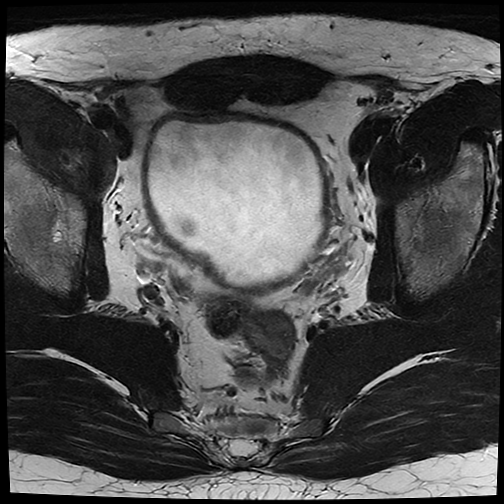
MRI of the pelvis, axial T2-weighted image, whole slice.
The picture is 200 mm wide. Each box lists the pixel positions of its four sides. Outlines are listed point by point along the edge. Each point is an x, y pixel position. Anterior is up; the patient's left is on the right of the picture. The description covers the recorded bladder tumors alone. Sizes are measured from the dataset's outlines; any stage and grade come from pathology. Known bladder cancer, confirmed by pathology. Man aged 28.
Findings: There is a bladder tumor to the patient's right of the midline, 1.1 x 0.9 cm on this image. Its largest section is on another slice.
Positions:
- Bladder tumor: box left=175, top=213, right=197, bottom=236